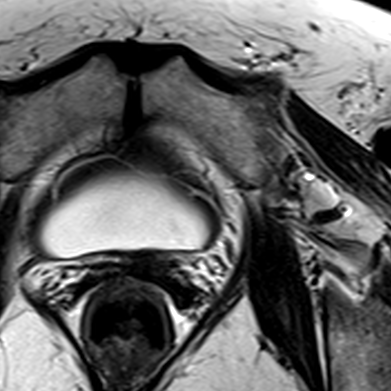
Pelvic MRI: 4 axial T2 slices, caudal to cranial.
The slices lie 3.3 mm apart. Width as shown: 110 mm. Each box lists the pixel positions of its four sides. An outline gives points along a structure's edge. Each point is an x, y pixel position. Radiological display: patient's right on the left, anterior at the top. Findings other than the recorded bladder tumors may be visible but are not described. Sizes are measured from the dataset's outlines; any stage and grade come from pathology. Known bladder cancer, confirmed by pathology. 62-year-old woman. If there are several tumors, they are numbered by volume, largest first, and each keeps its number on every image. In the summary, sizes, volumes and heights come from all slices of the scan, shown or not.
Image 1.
This image lies below the recorded tumor.
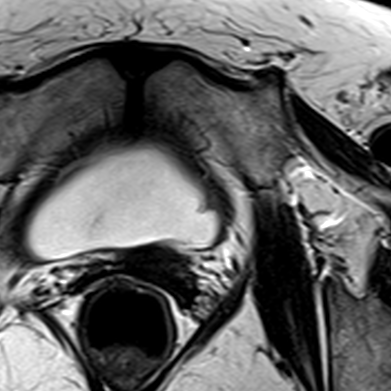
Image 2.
A bladder tumor to the patient's left of the midline measures 7 x 5 mm in this plane. Position: bladder tumor box left=194, top=192, right=213, bottom=215.
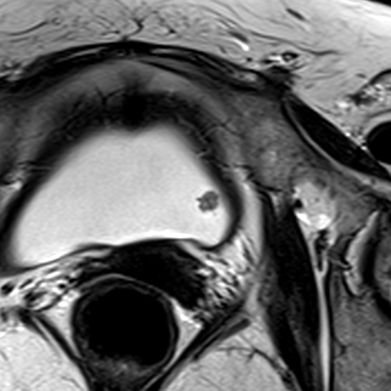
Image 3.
A bladder tumor to the patient's left of the midline measures 8 x 8 mm in this plane. Position: bladder tumor box left=194, top=187, right=217, bottom=213.
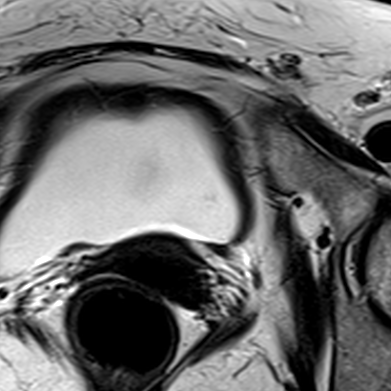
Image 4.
The slice passes just above the recorded tumor.
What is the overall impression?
- There is one recorded bladder tumor.
- The tumor: 8 x 8 mm on the patient's left; largest cross-section at or near image 3.
- Pathology recorded a high-grade, non-muscle-invasive tumor (pT1).